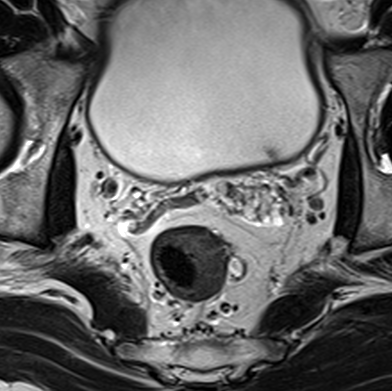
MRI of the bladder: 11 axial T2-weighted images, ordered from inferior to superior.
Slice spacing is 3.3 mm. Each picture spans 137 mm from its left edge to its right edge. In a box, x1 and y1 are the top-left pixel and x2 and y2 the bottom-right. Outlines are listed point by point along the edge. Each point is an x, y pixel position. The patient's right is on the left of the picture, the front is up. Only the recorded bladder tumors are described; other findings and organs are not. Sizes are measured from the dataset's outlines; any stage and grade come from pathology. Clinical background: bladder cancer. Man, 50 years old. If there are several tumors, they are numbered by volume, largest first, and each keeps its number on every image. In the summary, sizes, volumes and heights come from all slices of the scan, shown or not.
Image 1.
The slice passes just below the recorded tumor.
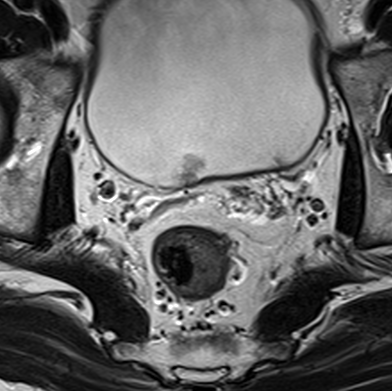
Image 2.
There is a bladder tumor, 13 x 9 mm on this image. It is larger on other slices. Position: bladder tumor box x1=173 y1=152 x2=204 y2=185.
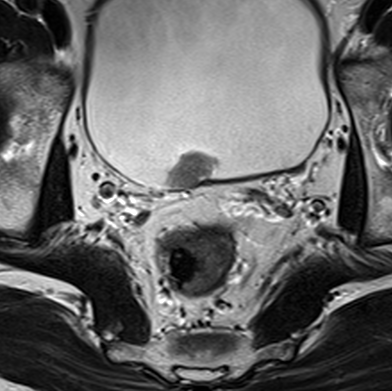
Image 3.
A bladder tumor measures 20 x 13 mm in this plane. Position: bladder tumor box x1=164 y1=148 x2=217 y2=188.
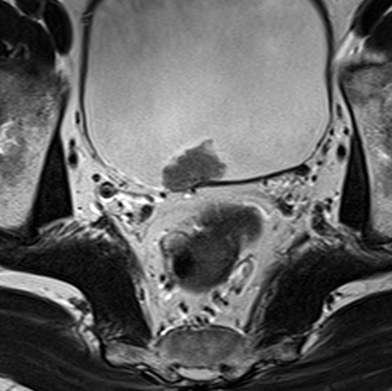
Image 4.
A bladder tumor measures 24 x 15 mm in this plane. Position: bladder tumor box x1=161 y1=139 x2=226 y2=188.
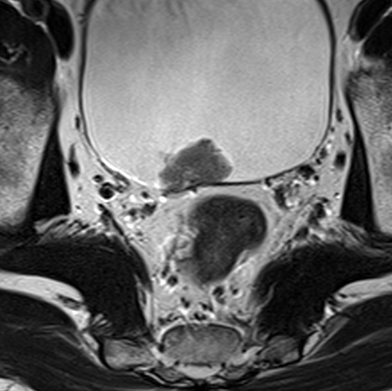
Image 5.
A bladder tumor measures 27 x 16 mm in this plane. Position: bladder tumor box x1=157 y1=139 x2=231 y2=190.
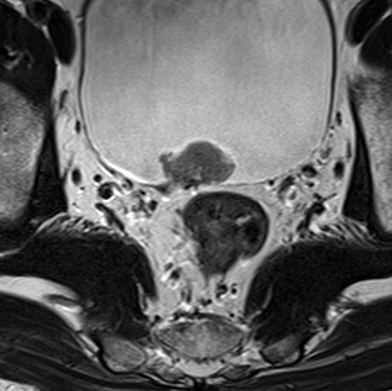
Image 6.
A bladder tumor measures 28 x 15 mm in this plane. Position: bladder tumor box x1=157 y1=141 x2=235 y2=183.
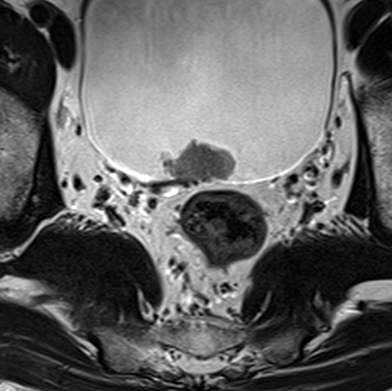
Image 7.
A bladder tumor measures 27 x 14 mm in this plane. Position: bladder tumor box x1=161 y1=139 x2=235 y2=178.
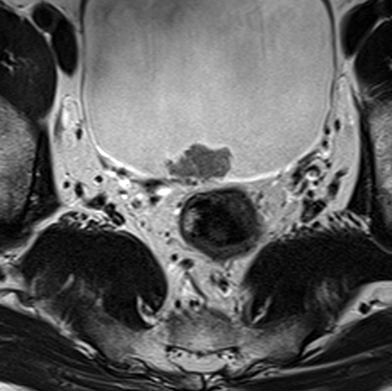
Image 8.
There is a bladder tumor, 24 x 14 mm on this image. Position: bladder tumor box x1=164 y1=141 x2=231 y2=179.
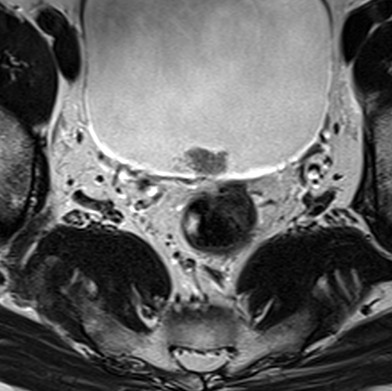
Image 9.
A bladder tumor measures 21 x 14 mm in this plane. Position: bladder tumor box x1=171 y1=145 x2=228 y2=178.
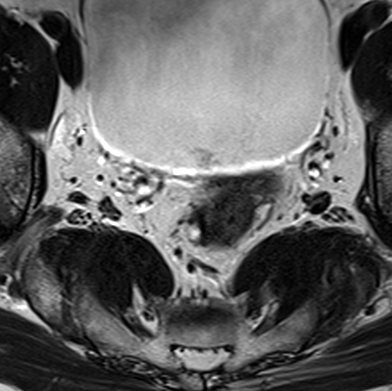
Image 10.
There is a bladder tumor, 13 x 8 mm on this image. It is larger on other slices. Position: bladder tumor box x1=189 y1=148 x2=220 y2=172.
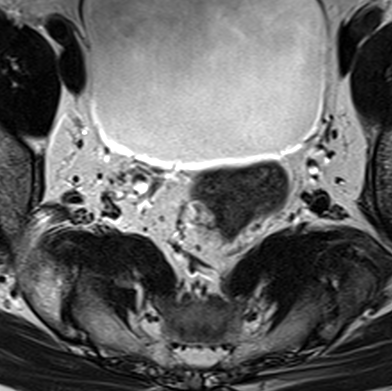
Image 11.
This image lies above the recorded tumor.
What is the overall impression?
There is one recorded bladder tumor. The tumor: 27 x 16 x 30 mm, about 6 mL; largest cross-section at or near image 5. Pathology result: pTa, non-invasive papillary carcinoma; high grade.